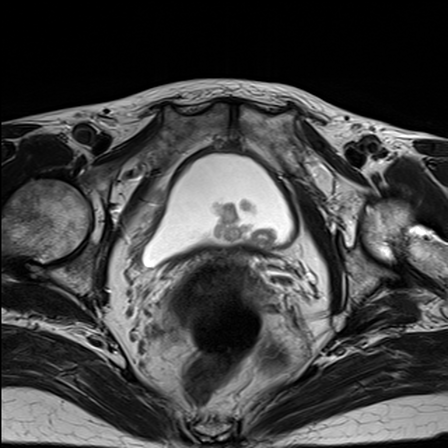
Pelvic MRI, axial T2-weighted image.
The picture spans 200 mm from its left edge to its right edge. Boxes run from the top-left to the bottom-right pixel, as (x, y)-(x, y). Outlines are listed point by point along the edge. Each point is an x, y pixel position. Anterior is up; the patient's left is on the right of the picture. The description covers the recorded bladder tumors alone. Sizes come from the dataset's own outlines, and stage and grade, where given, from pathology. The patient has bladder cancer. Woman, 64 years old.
The tumor is seen at outline (240, 199) (248, 199) (256, 206) (254, 214) (240, 213) (241, 226) (256, 220) (242, 235) (248, 238) (255, 230) (273, 227) (276, 231) (273, 244) (258, 247) (241, 242) (240, 238) (217, 241) (213, 237) (210, 227) (217, 219) (207, 212) (209, 206) (226, 200) (237, 206).
There is a tumor, 34 x 24 mm on this image.
Pathology result: pTa, non-invasive papillary carcinoma; low grade.